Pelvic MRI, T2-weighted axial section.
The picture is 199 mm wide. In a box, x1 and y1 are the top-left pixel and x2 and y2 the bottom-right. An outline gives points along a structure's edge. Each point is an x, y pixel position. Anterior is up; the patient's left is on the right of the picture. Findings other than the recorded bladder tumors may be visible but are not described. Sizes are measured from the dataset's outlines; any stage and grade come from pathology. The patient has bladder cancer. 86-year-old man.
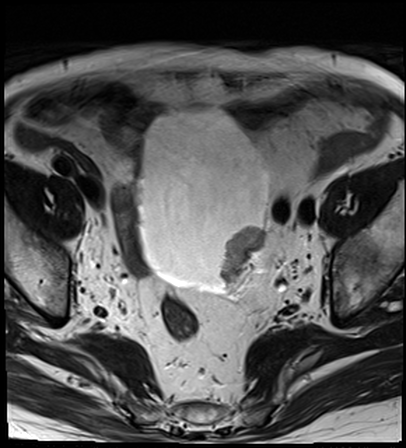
Findings: A bladder tumor is seen on the patient's left; it measures 37 x 18 mm on this slice. Its largest section is on another slice.
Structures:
- Bladder tumor: outline 244,226 263,228 265,240 258,251 249,252 251,255 242,266 248,269 244,276 234,287 226,291 221,289 226,282 219,277 224,262 224,241